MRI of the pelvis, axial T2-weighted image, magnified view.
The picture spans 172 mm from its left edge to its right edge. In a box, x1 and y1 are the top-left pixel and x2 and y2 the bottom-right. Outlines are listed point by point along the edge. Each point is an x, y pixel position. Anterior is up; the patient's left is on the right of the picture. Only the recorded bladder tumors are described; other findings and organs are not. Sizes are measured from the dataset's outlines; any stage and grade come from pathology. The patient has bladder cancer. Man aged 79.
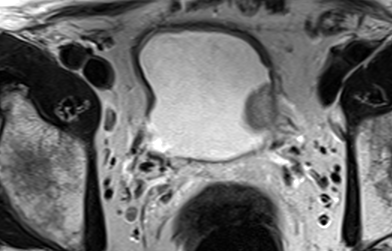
On this image:
- Bladder tumor: outline 267,81 272,83 272,111 275,117 272,119 270,129 266,129 263,134 255,134 242,122 242,105 252,89
A bladder tumor is seen to the patient's left of the midline; it measures 2.5 x 1.6 cm on this slice.
Pathology recorded a low-grade, non-muscle-invasive tumor (pTa).